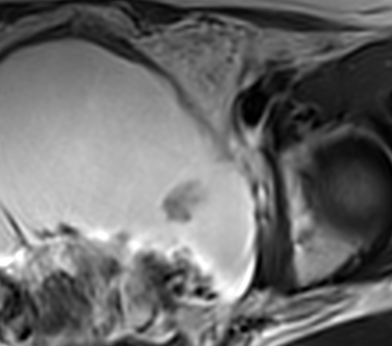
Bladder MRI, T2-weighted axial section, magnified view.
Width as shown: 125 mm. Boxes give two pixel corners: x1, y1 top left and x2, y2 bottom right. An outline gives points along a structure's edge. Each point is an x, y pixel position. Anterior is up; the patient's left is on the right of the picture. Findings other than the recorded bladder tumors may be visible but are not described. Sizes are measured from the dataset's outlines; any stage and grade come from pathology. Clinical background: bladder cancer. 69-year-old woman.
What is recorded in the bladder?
A tumor on the patient's left measures 1.8 x 1.3 cm in this plane.
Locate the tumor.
Box x1=159 y1=174 x2=204 y2=226.
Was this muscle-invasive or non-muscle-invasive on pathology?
On pathology this was non-muscle-invasive (Ta, non-invasive papillary carcinoma) and low grade.